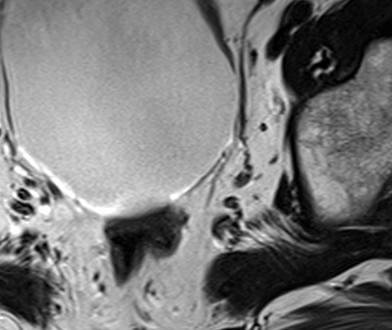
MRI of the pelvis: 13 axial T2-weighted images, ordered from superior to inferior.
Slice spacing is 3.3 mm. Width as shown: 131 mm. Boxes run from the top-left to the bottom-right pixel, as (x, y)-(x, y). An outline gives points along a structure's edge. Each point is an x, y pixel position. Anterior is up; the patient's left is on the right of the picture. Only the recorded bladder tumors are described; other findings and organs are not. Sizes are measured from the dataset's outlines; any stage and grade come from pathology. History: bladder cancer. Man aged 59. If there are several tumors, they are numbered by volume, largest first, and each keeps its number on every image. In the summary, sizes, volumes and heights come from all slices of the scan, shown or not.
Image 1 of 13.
The slice passes just above the recorded tumors.
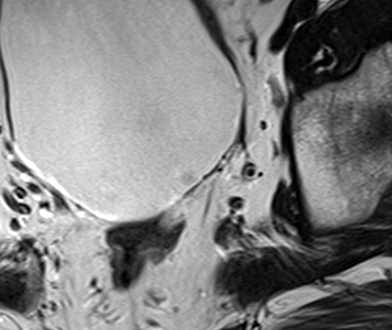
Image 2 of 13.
Tumor 1 at box (182, 173)-(196, 187): 6 x 5 mm to the patient's left of the midline, above its largest section.
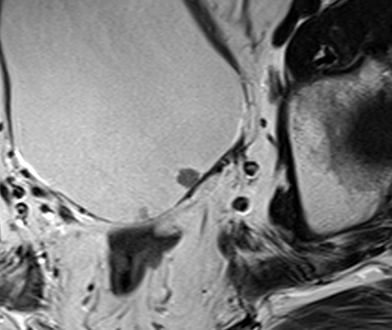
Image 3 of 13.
There are two recorded tumor areas on this image, sized in this plane. Tumor 1 (larger area) at box (174, 169)-(202, 188): 10 x 7 mm on the patient's left. Tumor 1 (smaller area) at box (135, 206)-(147, 218): 6 x 5 mm.
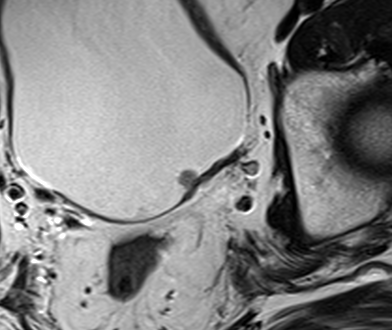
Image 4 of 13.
There are two recorded tumor areas on this image, sized in this plane. Tumor 1 (larger area) at box (176, 169)-(200, 188): 9 x 7 mm on the patient's left. Tumor 1 (smaller area) at box (137, 208)-(145, 215): 4 x 3 mm.
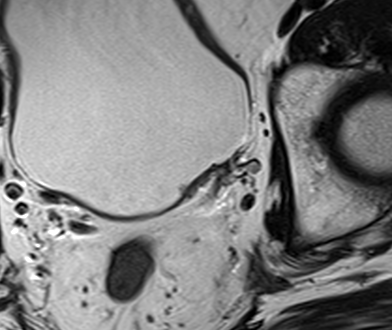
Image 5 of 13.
Tumor 1 at box (178, 184)-(187, 194): 5 x 4 mm to the patient's left of the midline, below its largest section.
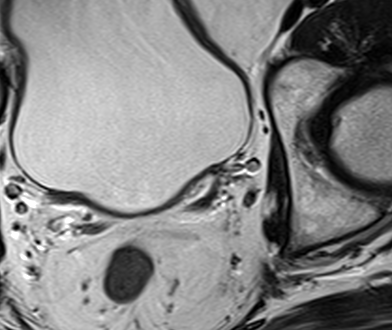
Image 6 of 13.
The slice passes between two recorded tumor areas.
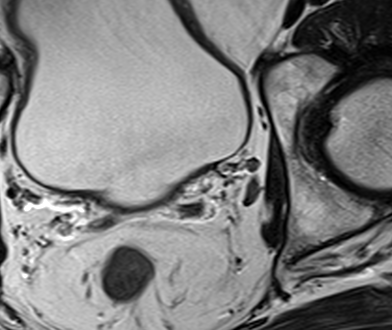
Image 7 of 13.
The slice passes between two recorded tumor areas.
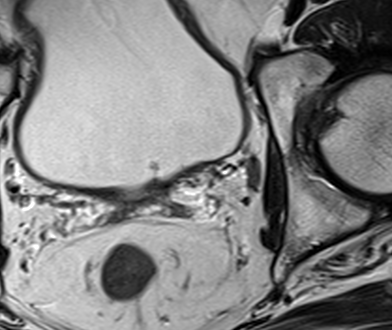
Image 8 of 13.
Tumor 2 at box (150, 159)-(160, 179): 7 x 4 mm.
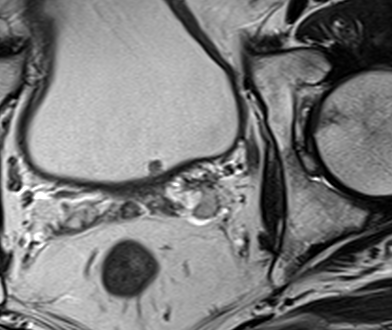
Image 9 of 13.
Tumor 2 at box (148, 159)-(160, 175): 6 x 6 mm.
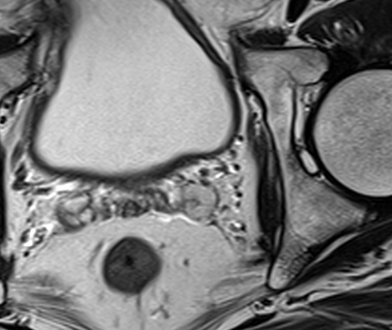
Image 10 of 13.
This image lies between recorded tumor areas.
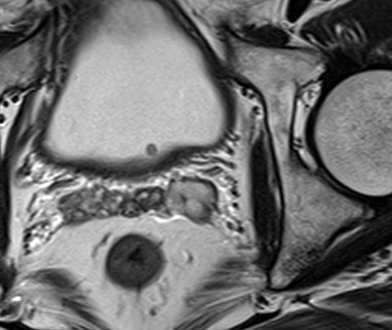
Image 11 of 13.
Tumor 2 at box (146, 143)-(157, 155): 5 x 4 mm.
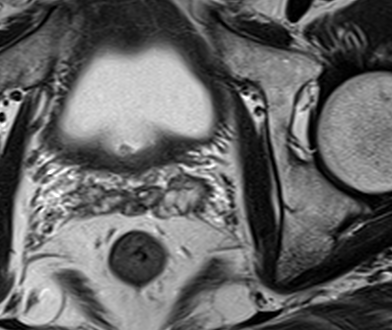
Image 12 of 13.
Tumor 2 at box (118, 144)-(132, 153): 5 x 4 mm.
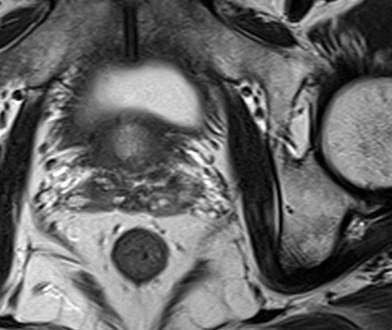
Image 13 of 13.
The slice passes just below the recorded tumors.
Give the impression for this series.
- Two bladder tumors are recorded.
- Tumor 1: 1.0 x 0.7 x 1.3 cm on the patient's left; largest cross-section at or near image 3.
- Tumor 2: 0.7 x 0.6 x 1.3 cm; largest cross-section at or near image 9.
- Each is recorded as non-muscle-invasive (pTa), high grade.